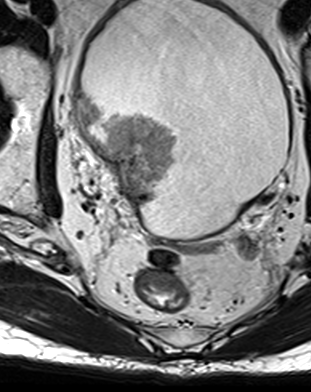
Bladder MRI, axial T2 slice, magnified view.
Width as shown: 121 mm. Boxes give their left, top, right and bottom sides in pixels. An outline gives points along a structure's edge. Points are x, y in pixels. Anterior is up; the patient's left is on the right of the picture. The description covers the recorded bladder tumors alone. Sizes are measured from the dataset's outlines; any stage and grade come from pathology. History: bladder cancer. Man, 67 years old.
There is a bladder tumor on the patient's right, 52 x 33 mm on this image.
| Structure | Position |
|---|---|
| bladder tumor | outline (80, 87) (95, 103) (104, 106) (106, 117) (116, 112) (154, 116) (180, 135) (175, 162) (160, 180) (154, 181) (159, 192) (149, 200) (141, 200) (127, 186) (122, 162) (98, 152) (82, 132) |
Pathology: muscle-invasive bladder cancer, pT2, high grade.